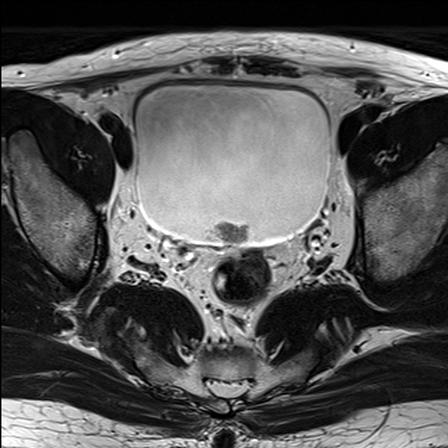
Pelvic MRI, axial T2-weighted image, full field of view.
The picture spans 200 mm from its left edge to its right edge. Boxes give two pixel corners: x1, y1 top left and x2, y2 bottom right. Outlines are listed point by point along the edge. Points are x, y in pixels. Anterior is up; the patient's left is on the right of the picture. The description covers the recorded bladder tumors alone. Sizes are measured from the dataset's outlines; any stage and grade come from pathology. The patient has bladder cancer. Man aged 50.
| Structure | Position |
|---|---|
| bladder mass | outline 221,220 228,220 235,226 245,223 248,226 247,240 240,245 206,240 205,230 212,228 |
A bladder mass measures 21 x 14 mm in this plane.
Pathology: non-muscle-invasive bladder cancer, pTa, high grade.